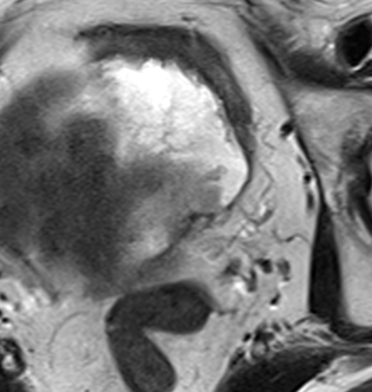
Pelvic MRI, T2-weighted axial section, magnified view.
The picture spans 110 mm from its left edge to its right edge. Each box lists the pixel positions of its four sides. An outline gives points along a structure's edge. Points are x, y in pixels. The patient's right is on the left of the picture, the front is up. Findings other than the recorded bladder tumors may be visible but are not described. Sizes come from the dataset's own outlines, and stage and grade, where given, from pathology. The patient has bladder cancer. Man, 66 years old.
There is a mass, 29 x 21 mm on this image.
The mass lies at outline (174, 162) (221, 168) (221, 208) (212, 217) (183, 223) (172, 238) (162, 240) (143, 223) (140, 212) (157, 176).
On pathology this was non-muscle-invasive (Ta, non-invasive papillary carcinoma) and low grade.